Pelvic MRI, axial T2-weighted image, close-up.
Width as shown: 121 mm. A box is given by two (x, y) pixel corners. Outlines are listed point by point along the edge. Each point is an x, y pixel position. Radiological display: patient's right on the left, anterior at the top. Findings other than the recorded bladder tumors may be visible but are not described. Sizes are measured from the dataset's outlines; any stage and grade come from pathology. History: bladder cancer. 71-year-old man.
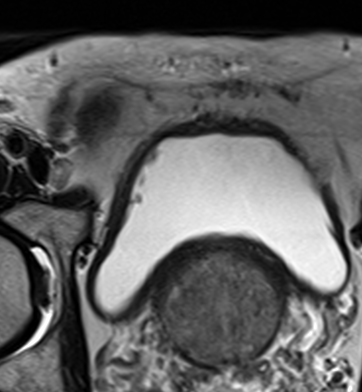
There are three recorded tumor areas on this image, sized in this plane. Area 1: 8 x 5 mm to the patient's right of the midline, above its largest section. Area 2: 6 x 4 mm on the patient's right. Area 3: 5 x 2 mm to the patient's right of the midline.
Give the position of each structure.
Tumor area 1 lies at box (143, 145)-(160, 164).
Tumor area 2: box (128, 192)-(142, 205).
Tumor area 3 occupies box (137, 175)-(146, 185).